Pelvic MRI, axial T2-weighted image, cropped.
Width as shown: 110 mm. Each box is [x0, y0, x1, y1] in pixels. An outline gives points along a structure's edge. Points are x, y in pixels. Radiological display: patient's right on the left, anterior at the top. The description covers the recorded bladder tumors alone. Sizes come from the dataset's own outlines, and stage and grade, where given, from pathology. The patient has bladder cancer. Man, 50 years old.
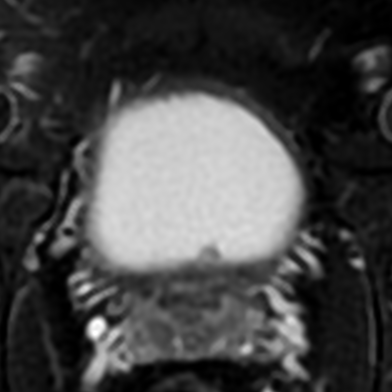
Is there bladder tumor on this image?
A bladder mass is seen; it measures 13 x 9 mm on this slice.
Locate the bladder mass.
Box [175, 243, 222, 270].
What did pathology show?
Pathology: non-muscle-invasive bladder cancer, pTa, low grade.